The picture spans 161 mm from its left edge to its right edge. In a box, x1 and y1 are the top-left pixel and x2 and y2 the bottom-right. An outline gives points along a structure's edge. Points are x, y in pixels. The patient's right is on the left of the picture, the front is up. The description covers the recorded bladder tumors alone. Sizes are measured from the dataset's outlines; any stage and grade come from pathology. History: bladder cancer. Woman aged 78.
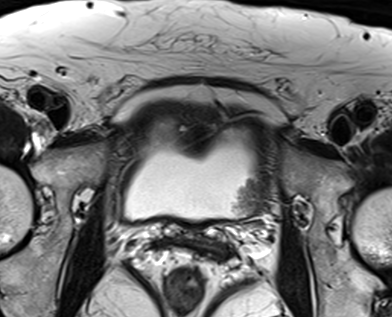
MRI of the pelvis, T2-weighted axial section.
A bladder tumor to the patient's left of the midline measures 1.8 x 1.4 cm in this plane.
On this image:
- Bladder tumor: outline 248,178 263,183 269,195 263,201 262,207 248,215 236,215 231,210 230,203 236,200 236,190 244,186 245,180
Pathology recorded a low-grade, non-muscle-invasive tumor (pTa).